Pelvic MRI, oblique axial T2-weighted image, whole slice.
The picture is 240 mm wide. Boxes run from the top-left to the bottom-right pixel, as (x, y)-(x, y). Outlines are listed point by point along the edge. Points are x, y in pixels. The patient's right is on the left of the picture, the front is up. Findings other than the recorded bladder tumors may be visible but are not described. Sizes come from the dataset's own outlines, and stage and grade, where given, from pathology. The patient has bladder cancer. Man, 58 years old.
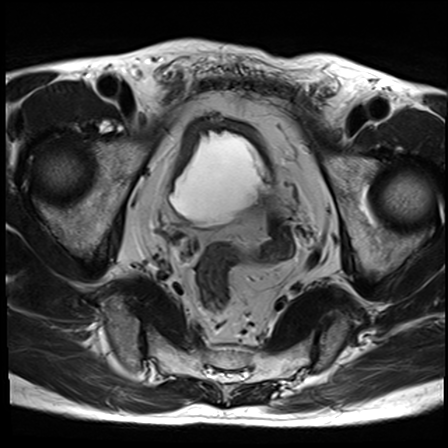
A tumor is seen; it measures 1.2 x 0.7 cm on this slice. This slice lies above its largest section.
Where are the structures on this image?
The tumor is seen at box (252, 188)-(269, 203).